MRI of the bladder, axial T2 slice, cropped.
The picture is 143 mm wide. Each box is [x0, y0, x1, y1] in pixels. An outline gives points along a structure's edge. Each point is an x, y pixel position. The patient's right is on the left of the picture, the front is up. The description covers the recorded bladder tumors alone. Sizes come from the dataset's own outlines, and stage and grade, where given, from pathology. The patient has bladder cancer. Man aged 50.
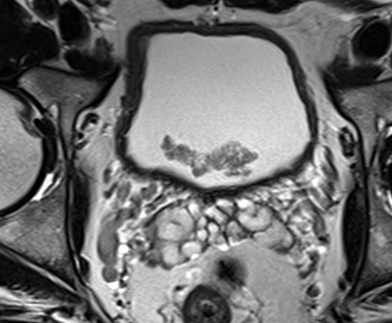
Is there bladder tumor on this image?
A tumor is seen; it measures 37 x 17 mm on this slice.
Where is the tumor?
Box [160, 134, 260, 178].
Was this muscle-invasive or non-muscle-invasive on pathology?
On pathology this was non-muscle-invasive (Ta, non-invasive papillary carcinoma) and low grade.